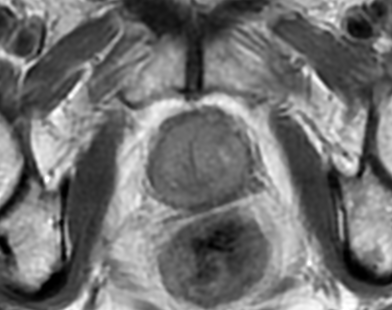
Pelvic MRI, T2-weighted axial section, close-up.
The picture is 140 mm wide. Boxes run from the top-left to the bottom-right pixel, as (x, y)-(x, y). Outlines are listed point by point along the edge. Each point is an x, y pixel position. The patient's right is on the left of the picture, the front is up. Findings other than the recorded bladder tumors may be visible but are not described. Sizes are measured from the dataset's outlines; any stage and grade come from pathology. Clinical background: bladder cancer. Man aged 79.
A tumor measures 2.4 x 1.7 cm in this plane. It is larger on other slices.
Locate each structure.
The tumor occupies box (196, 114)-(240, 178).